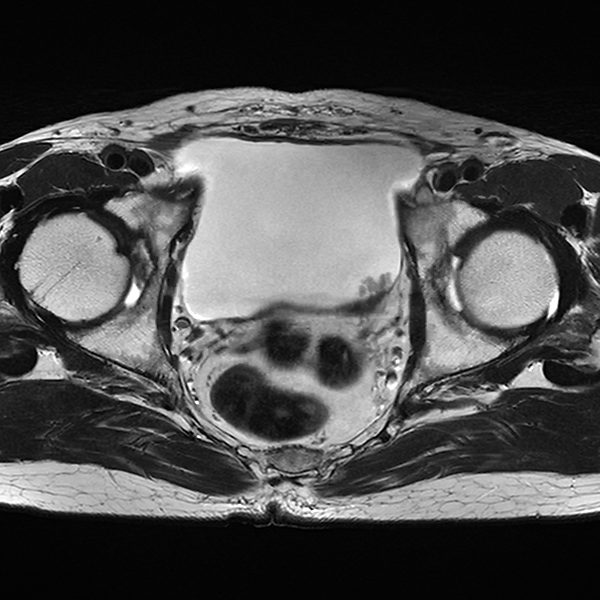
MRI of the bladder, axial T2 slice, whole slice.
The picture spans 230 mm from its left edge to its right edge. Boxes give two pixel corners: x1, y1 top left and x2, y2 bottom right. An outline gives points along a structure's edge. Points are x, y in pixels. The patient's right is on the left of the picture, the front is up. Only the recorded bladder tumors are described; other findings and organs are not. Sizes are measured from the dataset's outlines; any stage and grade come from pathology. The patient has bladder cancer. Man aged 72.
There is a bladder mass on the patient's left, 16 x 9 mm on this image. It is larger on other slices.
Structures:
- Bladder mass: outline 383,271 388,271 391,274 392,284 382,290 370,292 363,298 357,297 357,287 363,277